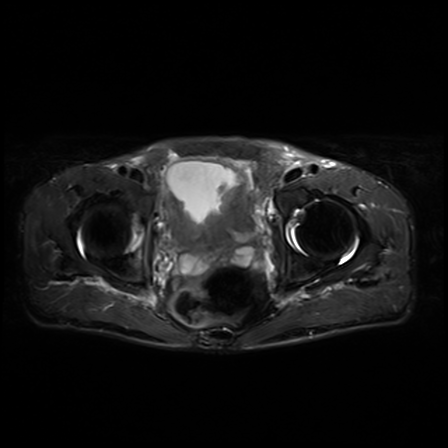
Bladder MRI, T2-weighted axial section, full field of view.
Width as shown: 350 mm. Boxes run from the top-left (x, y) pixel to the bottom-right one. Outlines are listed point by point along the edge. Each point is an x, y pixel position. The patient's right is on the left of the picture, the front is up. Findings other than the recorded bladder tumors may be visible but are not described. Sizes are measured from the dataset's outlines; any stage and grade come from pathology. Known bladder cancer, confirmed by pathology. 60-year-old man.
A bladder mass is seen; it measures 8.2 x 7.3 cm on this slice.
[{"name": "bladder mass", "at": "outline 240,170 247,174 252,191 255,235 245,242 226,244 203,251 177,249 165,227 167,196 171,193 184,200 185,209 196,223 200,223 210,207 214,210 219,207 214,193 217,186 227,179 233,185 235,172"}]
Recorded pathology: muscle-invasive, T4.